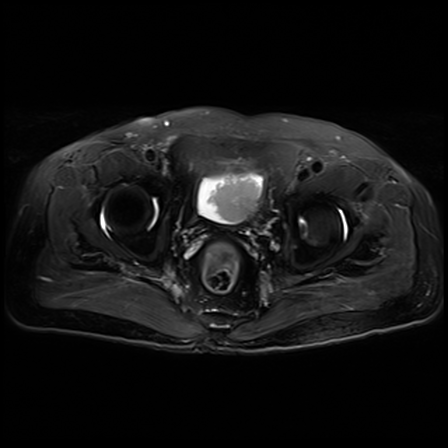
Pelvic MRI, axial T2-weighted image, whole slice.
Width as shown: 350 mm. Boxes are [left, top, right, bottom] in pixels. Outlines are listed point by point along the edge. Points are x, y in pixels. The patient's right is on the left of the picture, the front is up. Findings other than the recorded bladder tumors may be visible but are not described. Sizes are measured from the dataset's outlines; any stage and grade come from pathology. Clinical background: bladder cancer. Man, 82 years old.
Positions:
- Bladder mass: outline 230,174 251,175 261,186 255,200 255,209 245,219 237,223 228,223 221,219 213,212 216,207 206,202 210,191 226,175
A bladder mass is seen; it measures 45 x 40 mm on this slice.
Recorded pathology: muscle-invasive, T2.